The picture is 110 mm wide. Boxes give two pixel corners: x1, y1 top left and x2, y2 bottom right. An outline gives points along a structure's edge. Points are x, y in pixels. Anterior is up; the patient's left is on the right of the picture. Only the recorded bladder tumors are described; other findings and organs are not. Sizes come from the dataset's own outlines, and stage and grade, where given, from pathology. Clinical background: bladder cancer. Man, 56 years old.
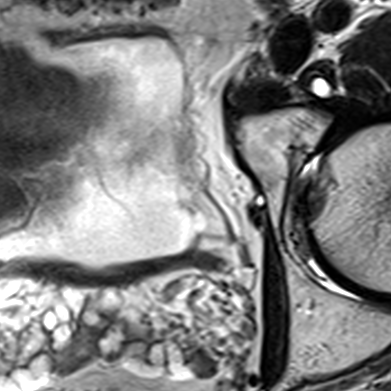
Pelvic MRI, axial T2-weighted image, close-up.
Tumor: box x1=187 y1=207 x2=195 y2=215.
A tumor to the patient's left of the midline measures 3 x 2 mm in this plane. This slice lies above its largest section.